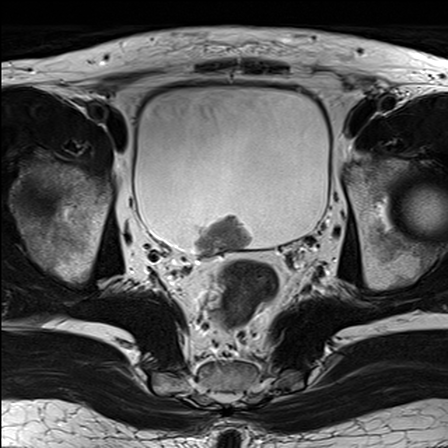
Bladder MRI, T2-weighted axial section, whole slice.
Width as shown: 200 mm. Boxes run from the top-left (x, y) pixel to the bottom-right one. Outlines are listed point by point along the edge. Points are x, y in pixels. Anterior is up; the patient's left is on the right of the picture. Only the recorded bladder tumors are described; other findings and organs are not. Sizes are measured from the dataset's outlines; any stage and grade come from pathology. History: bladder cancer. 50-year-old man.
Bladder mass: outline 226,216 234,216 248,230 249,244 240,248 224,247 209,255 202,254 193,247 196,227 207,227.
A bladder mass is seen; it measures 27 x 16 mm on this slice.
Pathology result: pTa, non-invasive papillary carcinoma; high grade.